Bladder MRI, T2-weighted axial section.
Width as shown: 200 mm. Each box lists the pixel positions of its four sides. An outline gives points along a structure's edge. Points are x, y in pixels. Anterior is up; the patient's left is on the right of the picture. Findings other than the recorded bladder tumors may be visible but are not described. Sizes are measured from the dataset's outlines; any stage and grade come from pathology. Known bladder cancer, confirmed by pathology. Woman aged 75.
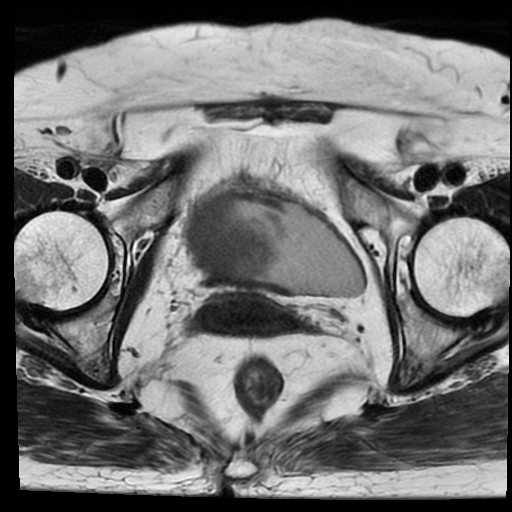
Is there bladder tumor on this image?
A bladder tumor is seen; it measures 4.0 x 3.1 cm on this slice.
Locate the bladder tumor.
Outline (213, 188) (223, 189) (281, 246) (280, 256) (260, 276) (216, 279) (199, 265) (190, 238) (192, 210) (196, 199).
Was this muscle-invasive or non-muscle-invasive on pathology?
On pathology this was muscle-invasive (T3, invading perivesical tissue) and high grade.